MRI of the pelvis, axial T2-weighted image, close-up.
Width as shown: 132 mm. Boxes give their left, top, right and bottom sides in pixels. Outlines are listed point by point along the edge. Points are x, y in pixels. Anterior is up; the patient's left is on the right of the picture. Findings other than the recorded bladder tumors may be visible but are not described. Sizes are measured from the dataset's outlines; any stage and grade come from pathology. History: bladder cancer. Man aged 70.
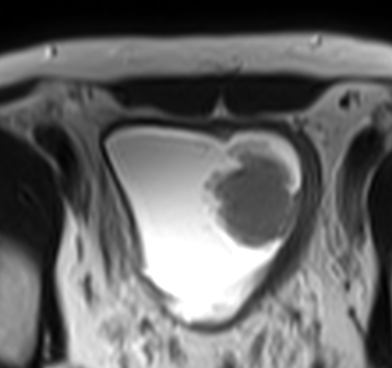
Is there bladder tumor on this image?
There are two recorded tumor areas on this image, sized in this plane. Area 1: 35 x 30 mm. Area 2: 14 x 8 mm.
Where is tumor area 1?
Box left=212, top=145, right=303, bottom=246.
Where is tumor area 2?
Box left=194, top=120, right=232, bottom=144.
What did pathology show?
Pathology result: pT2, invading muscle; high grade.